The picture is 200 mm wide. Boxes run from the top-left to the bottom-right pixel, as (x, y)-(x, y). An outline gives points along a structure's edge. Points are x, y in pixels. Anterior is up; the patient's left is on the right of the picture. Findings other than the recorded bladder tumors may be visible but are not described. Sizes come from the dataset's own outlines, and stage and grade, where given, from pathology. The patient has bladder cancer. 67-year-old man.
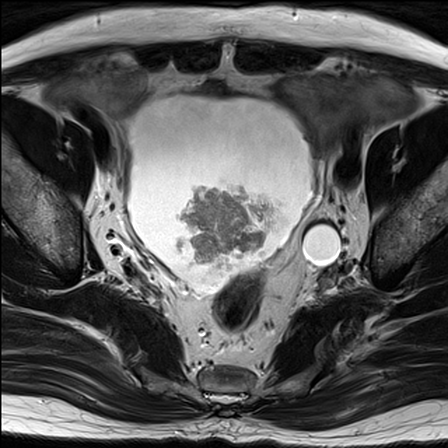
Bladder MRI, axial T2-weighted image, whole slice.
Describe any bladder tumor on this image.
A tumor is seen; it measures 54 x 45 mm on this slice. This slice lies above its largest section.
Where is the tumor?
Outline (228, 182) (282, 196) (286, 214) (265, 255) (234, 261) (213, 286) (203, 277) (209, 263) (186, 268) (193, 256) (188, 238) (177, 251) (175, 237) (186, 227) (172, 216) (193, 196) (193, 185) (224, 188).